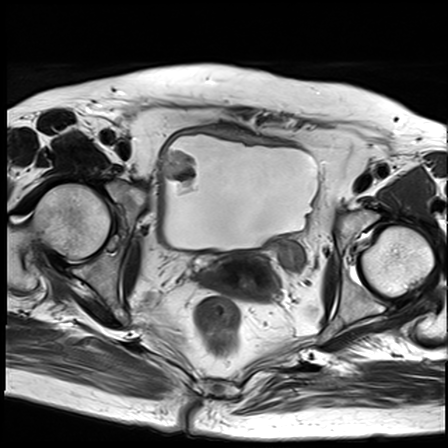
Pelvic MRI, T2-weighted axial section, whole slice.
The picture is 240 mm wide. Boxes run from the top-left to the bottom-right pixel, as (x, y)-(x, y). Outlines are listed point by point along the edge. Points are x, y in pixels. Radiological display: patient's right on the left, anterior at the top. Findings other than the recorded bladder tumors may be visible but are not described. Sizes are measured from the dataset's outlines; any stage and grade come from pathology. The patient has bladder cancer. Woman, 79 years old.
Bladder tumor: outline (170, 150) (182, 150) (195, 157) (195, 168) (192, 174) (196, 174) (196, 192) (182, 193) (179, 191) (178, 179) (164, 177) (158, 171) (161, 154).
There is a bladder tumor to the patient's right of the midline, 2.8 x 2.0 cm on this image.
Pathology: non-muscle-invasive bladder cancer, pT1, high grade.